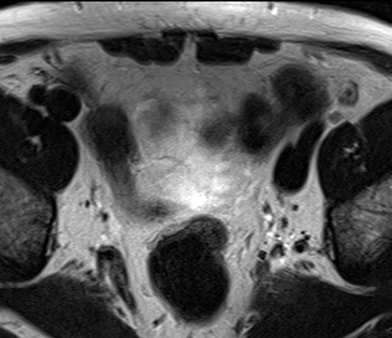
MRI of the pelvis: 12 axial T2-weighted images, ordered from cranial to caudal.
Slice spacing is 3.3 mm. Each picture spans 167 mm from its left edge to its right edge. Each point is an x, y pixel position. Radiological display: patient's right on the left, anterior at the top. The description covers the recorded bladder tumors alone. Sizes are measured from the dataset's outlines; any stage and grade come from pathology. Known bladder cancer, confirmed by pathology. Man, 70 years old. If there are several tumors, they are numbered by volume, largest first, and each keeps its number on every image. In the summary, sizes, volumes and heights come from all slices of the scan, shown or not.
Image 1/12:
The slice passes just above the recorded tumors.
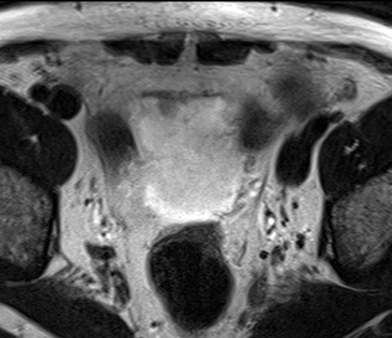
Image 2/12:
Tumor 3 at (168, 106): 1.3 x 1.0 cm.
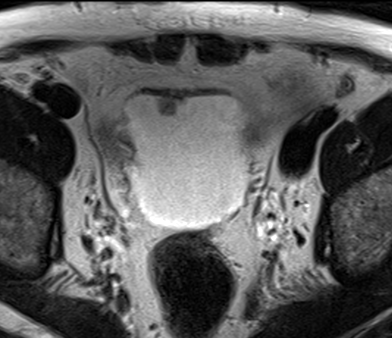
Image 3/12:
Tumor 3 at (166, 106): 1.4 x 1.1 cm.
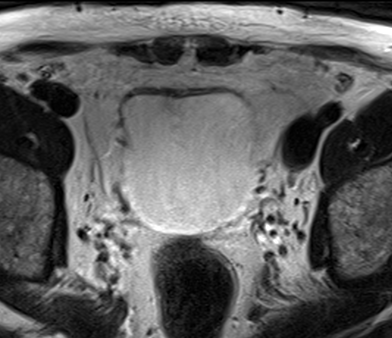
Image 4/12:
The slice passes between two recorded tumor areas.
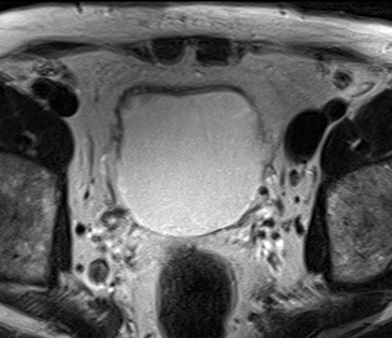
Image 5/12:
Tumor 2 at (146, 96): 1.5 x 0.7 cm on the patient's right, largest section on another slice.
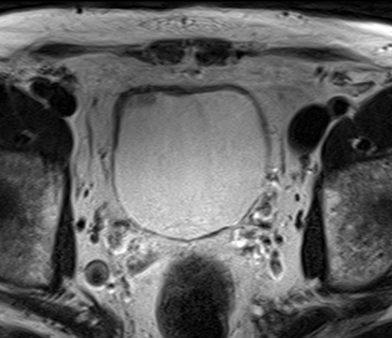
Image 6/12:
Tumor 2 at (150, 99): 1.6 x 0.8 cm to the patient's right of the midline.
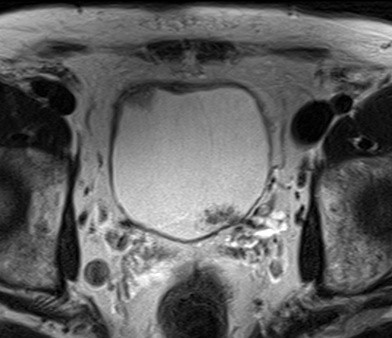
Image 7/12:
There are two recorded tumor areas on this image, sized in this plane. Tumor 1 at (215, 215): 1.7 x 1.1 cm. Tumor 2 at (147, 100): 1.6 x 0.9 cm to the patient's right of the midline.
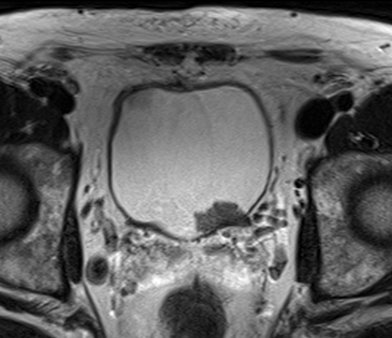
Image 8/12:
There are two recorded tumor areas on this image, sized in this plane. Tumor 1 at (222, 210): 2.4 x 1.5 cm. Tumor 2 at (138, 99): 1.4 x 0.9 cm on the patient's right.
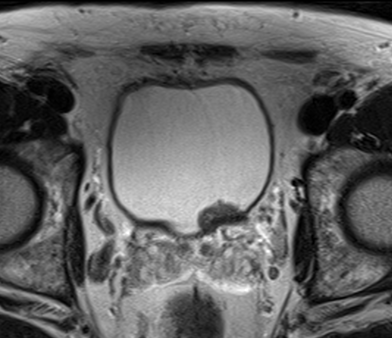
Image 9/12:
Tumor 1 at (219, 209): 2.2 x 1.2 cm.
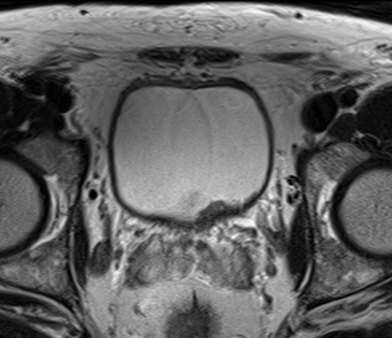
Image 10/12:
Tumor 1 at (216, 207): 3.1 x 1.0 cm.
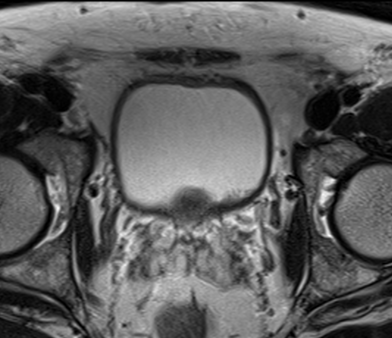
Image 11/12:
Tumor 1 at (231, 197): 1.8 x 0.8 cm on the patient's left, largest section on another slice.
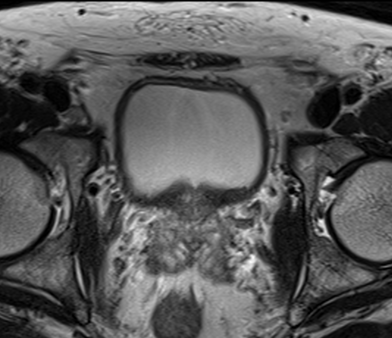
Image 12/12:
The slice passes just below the recorded tumors.
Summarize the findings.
There are three recorded bladder tumors. Tumor 1: 2.4 x 1.5 x 1.6 cm, about 2 mL; largest cross-section at or near image 8. Tumor 2: 1.6 x 0.9 x 1.3 cm on the patient's right; largest cross-section at or near image 7. Tumor 3: 1.4 x 1.1 cm; largest cross-section at or near image 3. Each is recorded as non-muscle-invasive (pTa), high grade.